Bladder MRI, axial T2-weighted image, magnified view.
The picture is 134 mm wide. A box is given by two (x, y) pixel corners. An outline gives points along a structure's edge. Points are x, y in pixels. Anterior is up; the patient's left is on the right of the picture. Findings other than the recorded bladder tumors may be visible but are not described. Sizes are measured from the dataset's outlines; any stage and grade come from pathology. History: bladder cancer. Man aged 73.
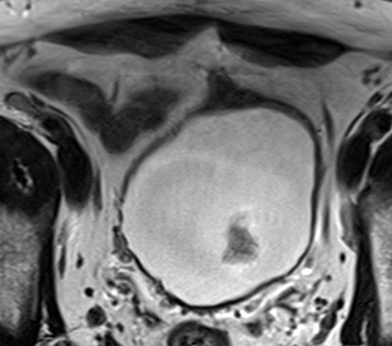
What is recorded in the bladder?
There is a bladder tumor, 1.8 x 1.5 cm on this image. This slice lies above its largest section.
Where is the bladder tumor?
Outline (234, 216) (248, 216) (237, 219) (236, 225) (248, 226) (257, 241) (257, 256) (254, 259) (223, 259) (226, 248) (226, 236) (223, 230) (230, 226) (230, 219).